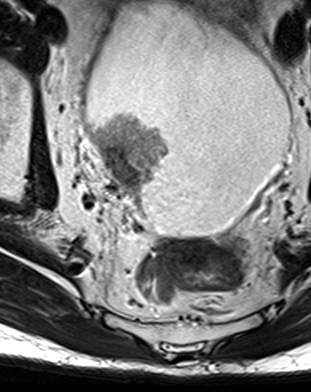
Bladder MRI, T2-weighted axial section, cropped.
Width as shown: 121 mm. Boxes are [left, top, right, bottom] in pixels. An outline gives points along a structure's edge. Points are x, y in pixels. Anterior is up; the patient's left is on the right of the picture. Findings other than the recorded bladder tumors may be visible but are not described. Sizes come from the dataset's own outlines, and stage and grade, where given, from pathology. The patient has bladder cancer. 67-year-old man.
The bladder tumor occupies outline 119,111 132,111 149,124 159,125 168,140 168,149 154,167 151,183 140,188 112,167 95,128 92,132 87,127 87,122 100,124.
A bladder tumor is seen to the patient's right of the midline; it measures 3.5 x 2.5 cm on this slice.
Pathology recorded a high-grade, muscle-invasive tumor (pT2).